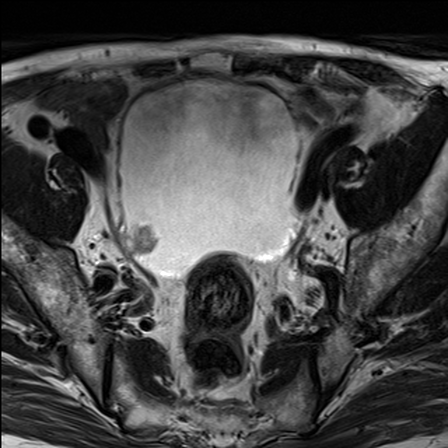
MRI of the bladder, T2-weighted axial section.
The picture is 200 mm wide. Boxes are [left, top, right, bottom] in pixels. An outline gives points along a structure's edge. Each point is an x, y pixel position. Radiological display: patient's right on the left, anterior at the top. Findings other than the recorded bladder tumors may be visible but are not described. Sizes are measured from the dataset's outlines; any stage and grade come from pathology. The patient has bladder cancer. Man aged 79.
There is a mass to the patient's right of the midline, 17 x 14 mm on this image.
[{"name": "mass", "at": "outline 149,224 153,224 153,234 158,242 144,254 129,252 135,244 128,235 129,231 136,226"}]
On pathology this was non-muscle-invasive (Ta, non-invasive papillary carcinoma) and low grade.